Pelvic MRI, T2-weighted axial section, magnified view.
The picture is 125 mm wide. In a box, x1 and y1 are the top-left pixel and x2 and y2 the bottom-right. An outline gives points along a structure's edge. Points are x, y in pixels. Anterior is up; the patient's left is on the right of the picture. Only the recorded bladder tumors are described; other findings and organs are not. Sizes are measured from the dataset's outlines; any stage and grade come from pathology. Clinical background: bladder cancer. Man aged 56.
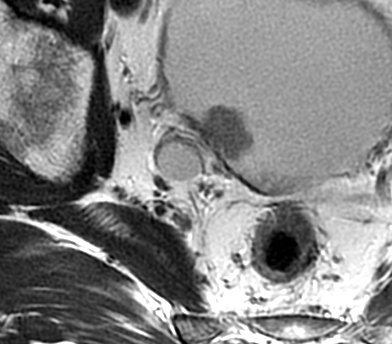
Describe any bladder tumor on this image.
A mass to the patient's right of the midline measures 18 x 15 mm in this plane.
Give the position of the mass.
Box x1=201 y1=105 x2=252 y2=158.
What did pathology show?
Pathology result: pT2, invading muscle; high grade.